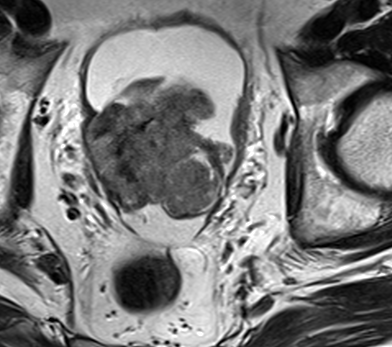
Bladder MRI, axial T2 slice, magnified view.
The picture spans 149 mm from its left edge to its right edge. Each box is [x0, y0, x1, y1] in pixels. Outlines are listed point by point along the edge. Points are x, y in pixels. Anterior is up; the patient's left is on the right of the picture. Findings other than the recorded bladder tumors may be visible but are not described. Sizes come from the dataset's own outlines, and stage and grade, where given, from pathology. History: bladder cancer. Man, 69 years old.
Findings: A tumor is seen; it measures 59 x 55 mm on this slice.
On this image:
- Tumor: box [84, 74, 230, 219]
Pathology result: pT2, invading muscle; high grade.